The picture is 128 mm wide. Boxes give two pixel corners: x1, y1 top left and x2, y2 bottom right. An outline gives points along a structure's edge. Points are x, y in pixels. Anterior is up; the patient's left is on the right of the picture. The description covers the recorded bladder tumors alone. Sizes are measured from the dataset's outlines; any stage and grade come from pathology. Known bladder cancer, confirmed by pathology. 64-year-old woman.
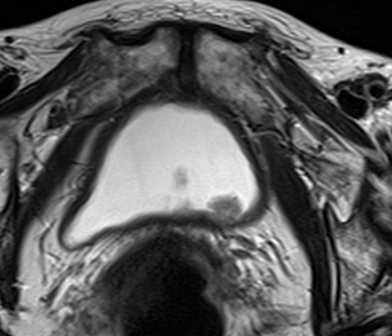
Pelvic MRI, T2-weighted axial section, magnified view.
Findings: Three tumor areas are recorded; sizes are in this plane. Area 1: 1.4 x 1.0 cm to the patient's left of the midline, below its largest section. Area 2: 1.0 x 0.6 cm. Area 3: 9 x 6 mm.
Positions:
- Tumor area 1: outline 213,193 232,193 239,197 241,220 224,222 211,211 207,203
- Tumor area 2: box x1=161 y1=195 x2=190 y2=209
- Tumor area 3: box x1=170 y1=162 x2=186 y2=190